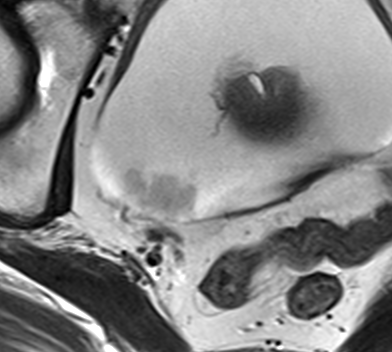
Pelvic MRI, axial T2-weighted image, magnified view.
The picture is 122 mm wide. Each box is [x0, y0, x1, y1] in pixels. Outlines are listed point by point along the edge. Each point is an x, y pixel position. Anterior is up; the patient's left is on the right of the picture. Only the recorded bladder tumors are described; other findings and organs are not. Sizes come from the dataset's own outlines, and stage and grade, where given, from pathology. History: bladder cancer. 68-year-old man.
Findings: A tumor is seen to the patient's right of the midline; it measures 2.8 x 1.8 cm on this slice.
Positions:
- Tumor: box [120, 170, 195, 227]
Recorded pathology: non-muscle-invasive, Ta.